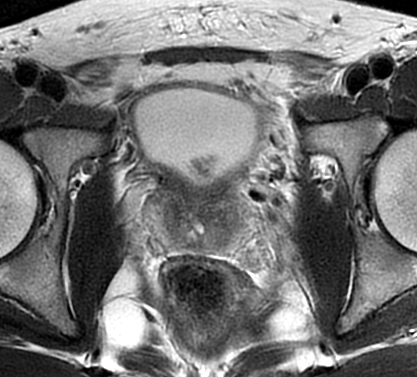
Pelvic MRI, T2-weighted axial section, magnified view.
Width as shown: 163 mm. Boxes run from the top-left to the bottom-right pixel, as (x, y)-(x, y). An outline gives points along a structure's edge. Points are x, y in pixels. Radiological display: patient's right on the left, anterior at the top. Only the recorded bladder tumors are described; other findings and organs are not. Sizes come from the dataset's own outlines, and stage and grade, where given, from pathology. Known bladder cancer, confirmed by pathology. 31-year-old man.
A bladder mass measures 14 x 13 mm in this plane. This slice lies below its largest section.
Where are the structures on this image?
Bladder mass: box (188, 151)-(219, 179).